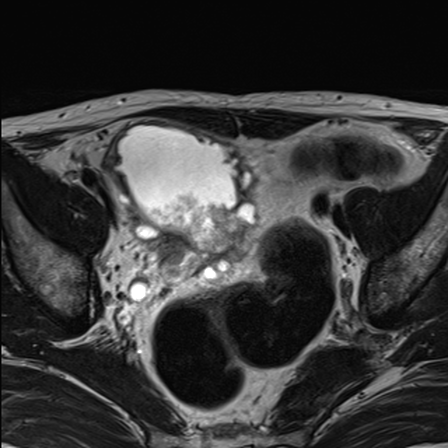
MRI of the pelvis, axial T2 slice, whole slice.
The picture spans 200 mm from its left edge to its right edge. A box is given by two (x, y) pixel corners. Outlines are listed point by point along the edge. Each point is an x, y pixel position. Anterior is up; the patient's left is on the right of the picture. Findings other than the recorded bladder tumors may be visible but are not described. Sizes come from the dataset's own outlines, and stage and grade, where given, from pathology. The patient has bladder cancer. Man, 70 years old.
A tumor measures 51 x 43 mm in this plane. It is larger on other slices.
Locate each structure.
The tumor is seen at outline (185, 189) (203, 202) (220, 202) (248, 224) (240, 240) (210, 252) (182, 282) (165, 282) (163, 266) (182, 259) (186, 240) (178, 233) (160, 231) (137, 202) (161, 200).